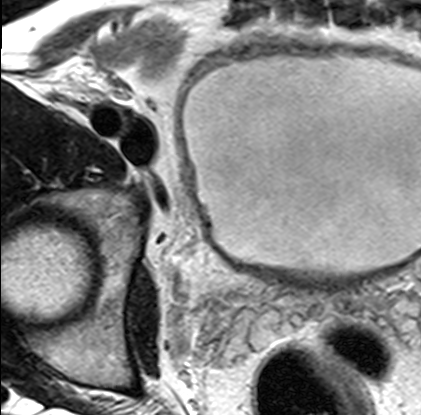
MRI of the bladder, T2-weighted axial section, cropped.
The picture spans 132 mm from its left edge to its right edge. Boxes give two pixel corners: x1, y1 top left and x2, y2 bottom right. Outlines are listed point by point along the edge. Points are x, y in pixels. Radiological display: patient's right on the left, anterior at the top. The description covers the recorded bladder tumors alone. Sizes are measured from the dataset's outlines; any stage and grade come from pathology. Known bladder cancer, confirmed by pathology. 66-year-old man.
Positions:
- Bladder tumor: outline 183,155 193,164 196,194 205,206 212,226 202,238 199,215 179,175 179,165
There is a bladder tumor to the patient's right of the midline, 27 x 7 mm on this image. Its largest section is on another slice.